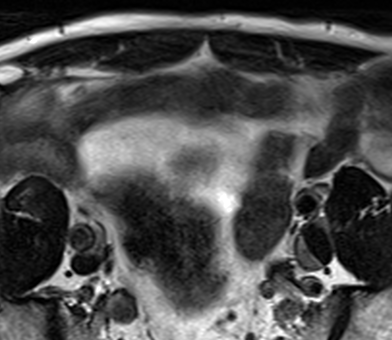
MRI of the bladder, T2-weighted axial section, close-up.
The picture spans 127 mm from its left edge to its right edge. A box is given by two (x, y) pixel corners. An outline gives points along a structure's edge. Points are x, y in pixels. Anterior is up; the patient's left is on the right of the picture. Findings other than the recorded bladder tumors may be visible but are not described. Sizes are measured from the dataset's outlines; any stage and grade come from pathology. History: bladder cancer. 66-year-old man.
Findings: A bladder tumor measures 1.9 x 1.6 cm in this plane.
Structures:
- Bladder tumor: box (166, 143)-(225, 187)
Recorded pathology: non-muscle-invasive, Ta.